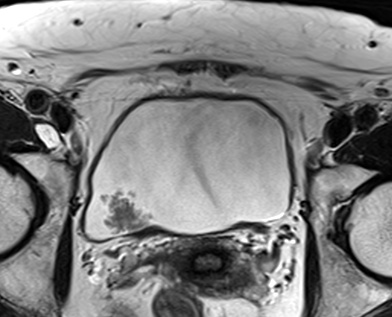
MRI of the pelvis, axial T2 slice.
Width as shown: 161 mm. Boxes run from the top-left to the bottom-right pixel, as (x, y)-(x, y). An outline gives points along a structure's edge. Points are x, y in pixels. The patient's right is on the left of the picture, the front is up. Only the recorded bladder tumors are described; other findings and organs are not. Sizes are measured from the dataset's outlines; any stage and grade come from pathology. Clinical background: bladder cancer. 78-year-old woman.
There are two recorded tumor areas on this image, sized in this plane. Area 1: 25 x 20 mm on the patient's right. Area 2: 5 x 4 mm on the patient's right.
Tumor area 1 occupies outline (117, 187) (123, 192) (120, 198) (128, 198) (134, 203) (136, 209) (142, 207) (143, 213) (151, 213) (155, 218) (151, 218) (149, 224) (139, 230) (114, 236) (110, 233) (114, 228) (104, 224) (107, 215) (111, 213) (99, 196) (102, 193) (113, 193).
Tumor area 2 is seen at box (126, 190)-(136, 197).
Pathology: non-muscle-invasive bladder cancer, pTa, low grade.